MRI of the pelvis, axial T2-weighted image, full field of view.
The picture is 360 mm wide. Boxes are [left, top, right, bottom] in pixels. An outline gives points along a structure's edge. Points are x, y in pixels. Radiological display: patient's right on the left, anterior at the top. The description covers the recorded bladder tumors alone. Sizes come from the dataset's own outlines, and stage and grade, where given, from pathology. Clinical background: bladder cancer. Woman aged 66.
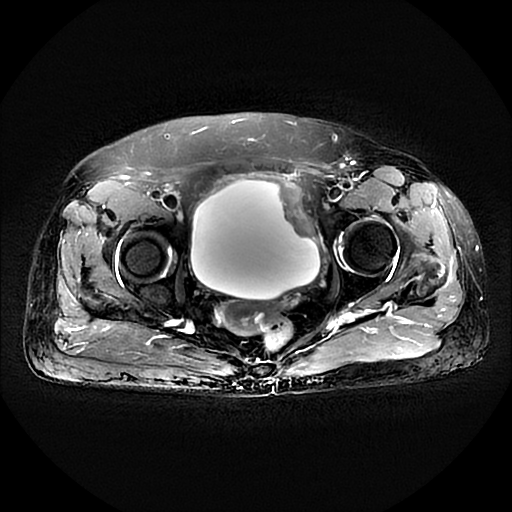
There is a bladder tumor to the patient's left of the midline, 5.5 x 2.5 cm on this image.
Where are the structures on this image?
The bladder tumor lies at outline 273,179 278,179 304,191 300,201 307,211 313,214 312,225 318,242 311,236 294,236 292,226 282,216 280,187 272,181.
Recorded pathology: muscle-invasive, T2.